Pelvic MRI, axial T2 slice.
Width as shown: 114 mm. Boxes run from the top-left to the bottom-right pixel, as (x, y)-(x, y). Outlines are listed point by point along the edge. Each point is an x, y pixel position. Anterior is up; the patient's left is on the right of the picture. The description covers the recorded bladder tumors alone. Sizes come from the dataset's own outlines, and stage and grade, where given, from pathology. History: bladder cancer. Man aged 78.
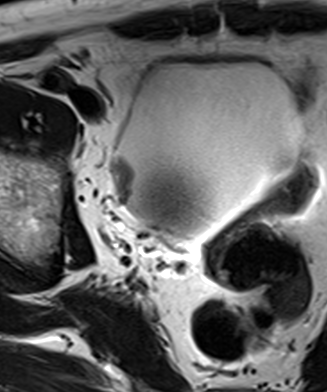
A tumor on the patient's right measures 18 x 8 mm in this plane.
The tumor occupies outline (111, 156) (115, 163) (119, 162) (119, 156) (122, 156) (133, 169) (131, 197) (122, 205) (115, 176) (111, 172).
Recorded pathology: non-muscle-invasive, T1.